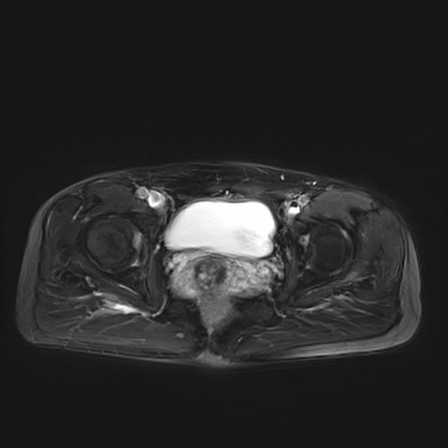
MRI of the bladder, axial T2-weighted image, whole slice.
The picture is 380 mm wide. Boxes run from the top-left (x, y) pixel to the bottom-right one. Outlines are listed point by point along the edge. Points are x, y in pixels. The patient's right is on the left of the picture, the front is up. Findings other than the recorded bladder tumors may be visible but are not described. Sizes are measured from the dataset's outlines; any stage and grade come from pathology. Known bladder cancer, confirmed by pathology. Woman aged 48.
Findings: There is a mass on the patient's left, 30 x 20 mm on this image.
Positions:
- Mass: outline 235,227 245,227 255,231 258,234 261,248 256,252 248,252 237,245 233,238 233,230
Pathology recorded a high-grade, muscle-invasive tumor (pT2).